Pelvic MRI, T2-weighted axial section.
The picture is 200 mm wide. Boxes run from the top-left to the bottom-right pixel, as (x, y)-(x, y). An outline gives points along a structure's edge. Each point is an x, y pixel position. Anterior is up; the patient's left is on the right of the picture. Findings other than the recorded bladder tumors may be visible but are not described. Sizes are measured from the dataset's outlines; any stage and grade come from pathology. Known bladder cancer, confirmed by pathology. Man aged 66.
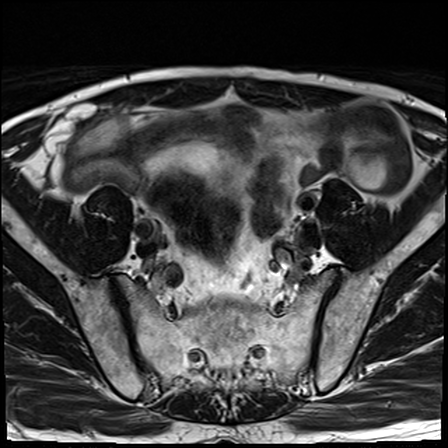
Findings: There is a tumor, 9 x 8 mm on this image. It is larger on other slices.
Structures:
- Tumor: box (220, 171)-(236, 189)